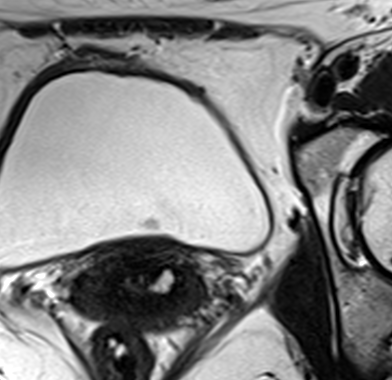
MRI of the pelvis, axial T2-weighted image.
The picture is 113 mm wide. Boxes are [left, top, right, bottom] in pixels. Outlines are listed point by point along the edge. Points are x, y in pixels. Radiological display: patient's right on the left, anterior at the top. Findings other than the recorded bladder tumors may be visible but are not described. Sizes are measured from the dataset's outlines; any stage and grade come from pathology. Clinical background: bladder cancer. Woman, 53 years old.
Findings: A tumor measures 7 x 5 mm in this plane.
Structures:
- Tumor: box [136, 214, 159, 228]
On pathology this was non-muscle-invasive (Ta, non-invasive papillary carcinoma) and low grade.